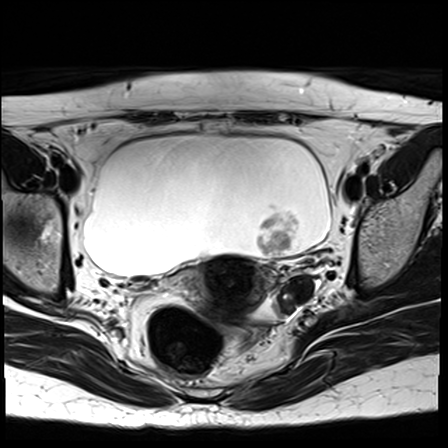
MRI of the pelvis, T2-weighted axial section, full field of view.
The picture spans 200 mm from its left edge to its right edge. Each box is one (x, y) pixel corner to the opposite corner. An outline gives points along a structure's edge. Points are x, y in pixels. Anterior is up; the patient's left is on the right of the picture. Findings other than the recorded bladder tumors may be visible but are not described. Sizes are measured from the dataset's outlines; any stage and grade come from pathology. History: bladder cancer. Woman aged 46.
A bladder mass is seen to the patient's left of the midline; it measures 2.5 x 1.9 cm on this slice. Its largest section is on another slice.
Bladder mass: outline 269,203 275,203 283,214 287,214 290,209 300,221 298,234 290,237 290,249 284,255 263,256 256,248 256,238 268,240 270,234 284,228 283,223 277,223 263,231 259,226 270,214 268,210.